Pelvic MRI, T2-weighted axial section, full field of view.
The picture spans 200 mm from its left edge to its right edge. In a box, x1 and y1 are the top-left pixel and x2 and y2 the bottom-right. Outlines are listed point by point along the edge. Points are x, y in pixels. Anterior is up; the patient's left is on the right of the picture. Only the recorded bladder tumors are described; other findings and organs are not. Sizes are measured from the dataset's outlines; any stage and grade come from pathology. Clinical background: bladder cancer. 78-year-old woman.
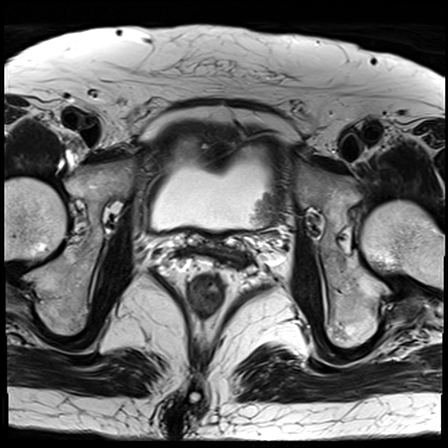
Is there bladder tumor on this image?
A mass to the patient's left of the midline measures 18 x 14 mm in this plane.
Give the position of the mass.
Box x1=248 y1=192 x2=285 y2=226.
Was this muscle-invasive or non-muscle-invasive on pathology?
Pathology: non-muscle-invasive bladder cancer, pTa, low grade.